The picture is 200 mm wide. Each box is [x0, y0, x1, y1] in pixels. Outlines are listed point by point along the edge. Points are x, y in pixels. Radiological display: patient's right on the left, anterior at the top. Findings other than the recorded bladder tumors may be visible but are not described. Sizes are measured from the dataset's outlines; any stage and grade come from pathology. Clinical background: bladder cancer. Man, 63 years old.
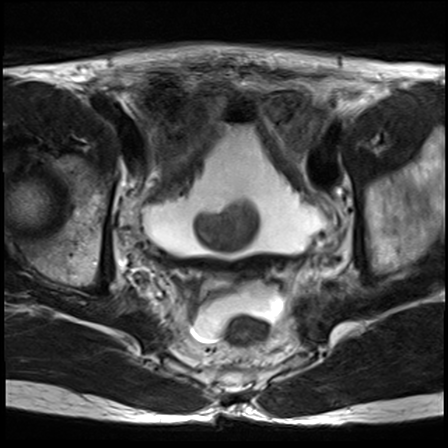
MRI of the bladder, axial T2 slice, whole slice.
There is a bladder tumor to the patient's right of the midline, 2.2 x 0.8 cm on this image.
The bladder tumor is seen at outline 185,177 189,177 193,181 188,192 167,203 150,200 161,188.
Recorded pathology: non-muscle-invasive, T1.